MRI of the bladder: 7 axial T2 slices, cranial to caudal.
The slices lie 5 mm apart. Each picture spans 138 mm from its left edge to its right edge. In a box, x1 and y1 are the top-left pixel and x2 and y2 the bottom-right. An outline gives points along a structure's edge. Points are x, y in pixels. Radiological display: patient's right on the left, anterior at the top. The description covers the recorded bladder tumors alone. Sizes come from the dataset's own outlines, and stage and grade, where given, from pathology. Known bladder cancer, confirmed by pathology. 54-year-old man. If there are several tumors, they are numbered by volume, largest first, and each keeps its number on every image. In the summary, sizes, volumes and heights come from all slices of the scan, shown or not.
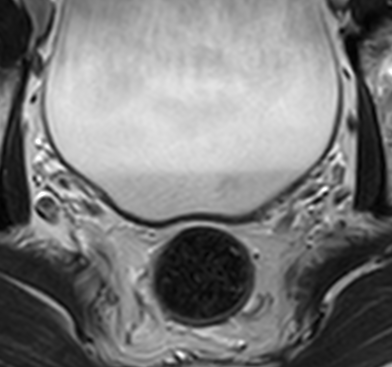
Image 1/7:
The slice passes just above the recorded tumor.
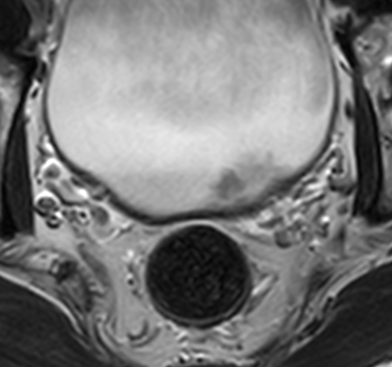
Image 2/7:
There is a bladder mass on the patient's left, 36 x 19 mm on this image. Position: bladder mass box x1=194 y1=148 x2=294 y2=207.
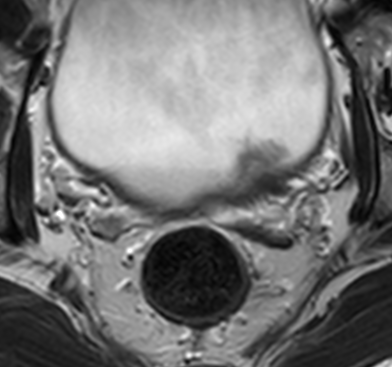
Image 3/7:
There is a bladder mass on the patient's left, 27 x 18 mm on this image. Position: bladder mass box x1=221 y1=138 x2=290 y2=193.
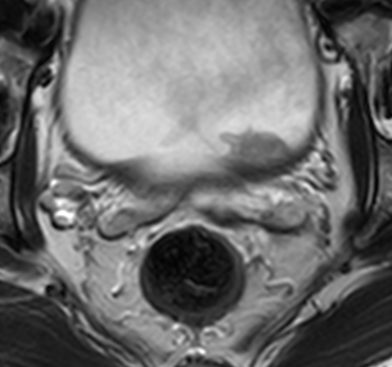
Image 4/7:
There is a bladder mass to the patient's left of the midline, 26 x 16 mm on this image. Position: bladder mass box x1=217 y1=129 x2=289 y2=172.
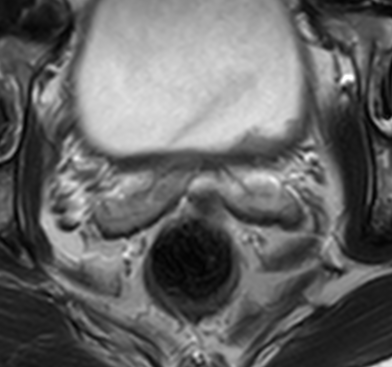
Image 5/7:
A bladder mass is seen to the patient's left of the midline; it measures 28 x 13 mm on this slice. Its largest section is on another slice. Position: bladder mass box x1=224 y1=120 x2=297 y2=156.
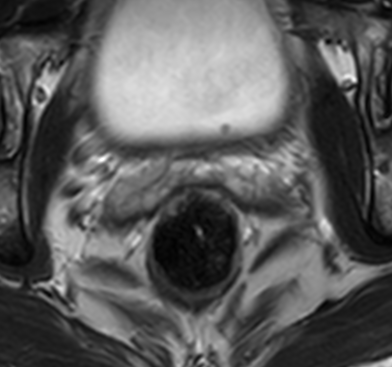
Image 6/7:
A bladder mass measures 7 x 6 mm in this plane. This slice lies below its largest section. Position: bladder mass box x1=215 y1=125 x2=230 y2=139.
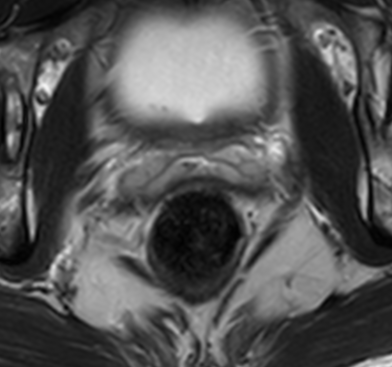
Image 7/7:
The slice passes just below the recorded tumor.
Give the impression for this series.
- There is one recorded bladder tumor.
- The tumor: 36 x 19 x 25 mm on the patient's left, about 6 mL; largest cross-section at or near image 2.
- Pathology: non-muscle-invasive bladder cancer, pTa, low grade.